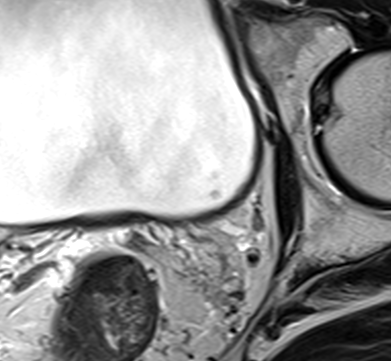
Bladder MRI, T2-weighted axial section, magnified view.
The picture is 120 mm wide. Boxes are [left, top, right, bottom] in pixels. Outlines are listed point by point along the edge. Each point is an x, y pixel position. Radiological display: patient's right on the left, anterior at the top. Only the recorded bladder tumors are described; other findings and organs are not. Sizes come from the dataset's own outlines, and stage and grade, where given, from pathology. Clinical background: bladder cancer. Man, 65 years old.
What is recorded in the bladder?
There is a mass on the patient's left, 4 x 3 mm on this image. This slice lies below its largest section.
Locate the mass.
Box [208, 190, 222, 199].